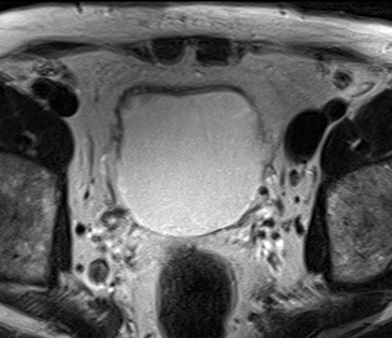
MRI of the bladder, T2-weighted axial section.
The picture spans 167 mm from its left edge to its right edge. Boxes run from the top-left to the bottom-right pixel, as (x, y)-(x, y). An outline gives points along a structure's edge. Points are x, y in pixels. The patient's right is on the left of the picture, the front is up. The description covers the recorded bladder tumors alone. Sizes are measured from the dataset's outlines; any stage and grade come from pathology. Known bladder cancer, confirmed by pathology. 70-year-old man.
A tumor to the patient's right of the midline measures 1.5 x 0.7 cm in this plane. Its largest section is on another slice.
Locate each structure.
The tumor occupies outline (132, 93) (137, 93) (138, 94) (141, 94) (143, 93) (153, 93) (153, 94) (146, 103) (143, 103) (141, 100) (141, 96) (140, 94) (134, 94) (131, 97) (132, 99) (132, 102) (127, 109) (122, 106) (122, 105) (128, 100) (130, 94).